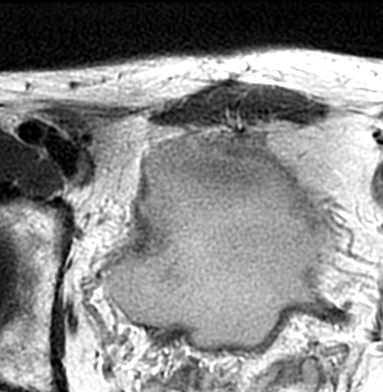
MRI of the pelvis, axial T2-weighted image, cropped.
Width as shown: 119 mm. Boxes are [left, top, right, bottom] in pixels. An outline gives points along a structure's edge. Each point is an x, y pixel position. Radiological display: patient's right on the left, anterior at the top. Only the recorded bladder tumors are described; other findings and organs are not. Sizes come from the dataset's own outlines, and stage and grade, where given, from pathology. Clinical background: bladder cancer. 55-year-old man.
There is a bladder tumor on the patient's right, 20 x 19 mm on this image. Its largest section is on another slice.
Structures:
- Bladder tumor: box [115, 202, 169, 257]